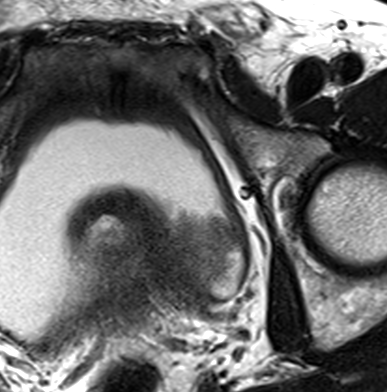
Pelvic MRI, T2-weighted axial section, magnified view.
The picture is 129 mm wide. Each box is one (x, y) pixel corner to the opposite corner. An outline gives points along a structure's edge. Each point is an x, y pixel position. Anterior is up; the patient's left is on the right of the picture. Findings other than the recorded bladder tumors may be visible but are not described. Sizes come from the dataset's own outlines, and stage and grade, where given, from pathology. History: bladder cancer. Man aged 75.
Findings: There is a bladder tumor to the patient's left of the midline, 3.3 x 2.3 cm on this image.
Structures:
- Bladder tumor: box (168, 204) to (246, 289)
Pathology result: pTa, non-invasive papillary carcinoma; low grade.